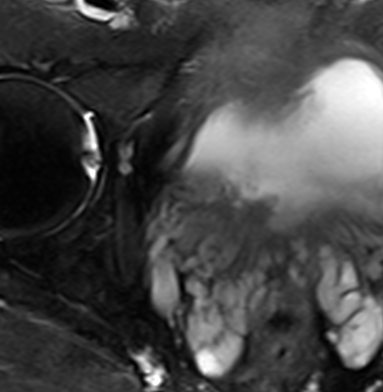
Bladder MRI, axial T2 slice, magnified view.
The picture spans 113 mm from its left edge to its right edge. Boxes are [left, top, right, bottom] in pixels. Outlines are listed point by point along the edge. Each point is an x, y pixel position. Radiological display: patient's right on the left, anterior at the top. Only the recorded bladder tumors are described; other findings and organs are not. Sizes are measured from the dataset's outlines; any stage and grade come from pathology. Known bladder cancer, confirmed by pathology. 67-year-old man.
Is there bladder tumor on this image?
There is a mass on the patient's right, 31 x 23 mm on this image.
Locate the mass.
Outline 189,173 206,173 237,186 249,201 275,196 272,232 267,239 262,244 227,244 209,239 191,222 183,206 183,181.
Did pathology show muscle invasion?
Recorded pathology: non-muscle-invasive, Ta.